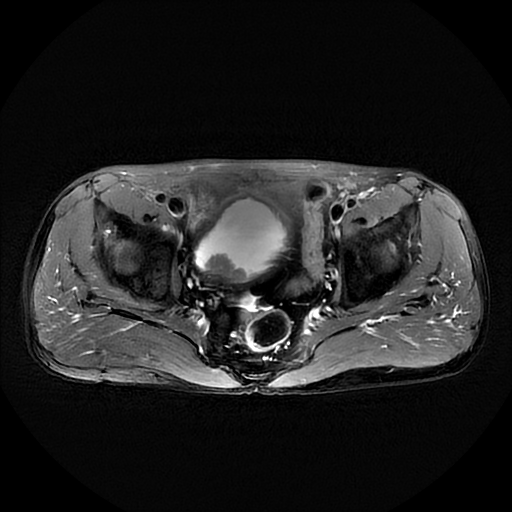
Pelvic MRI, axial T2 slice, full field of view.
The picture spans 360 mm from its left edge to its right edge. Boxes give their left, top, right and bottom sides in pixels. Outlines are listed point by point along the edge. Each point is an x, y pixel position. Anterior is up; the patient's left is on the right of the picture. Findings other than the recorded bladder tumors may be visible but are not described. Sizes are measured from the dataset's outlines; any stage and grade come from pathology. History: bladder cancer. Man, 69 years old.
There is a mass on the patient's right, 33 x 23 mm on this image.
The mass lies at outline (217, 253) (226, 253) (233, 263) (234, 269) (240, 267) (245, 271) (246, 275) (243, 281) (225, 283) (224, 277) (216, 272) (207, 275) (203, 280) (201, 279) (201, 275) (204, 275) (206, 270) (211, 269) (205, 267) (203, 262) (208, 261) (213, 254).
Pathology result: pT1, invading subepithelial connective tissue; high grade.